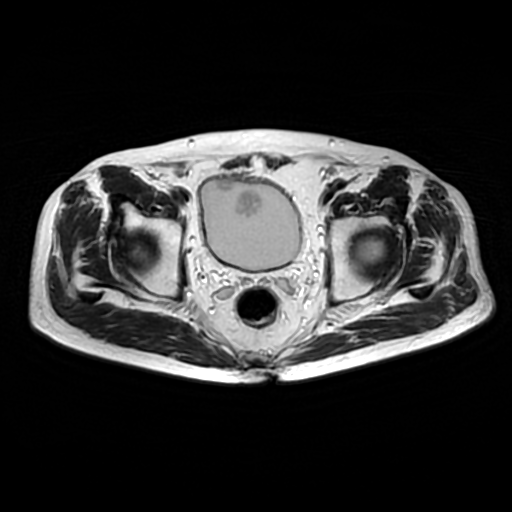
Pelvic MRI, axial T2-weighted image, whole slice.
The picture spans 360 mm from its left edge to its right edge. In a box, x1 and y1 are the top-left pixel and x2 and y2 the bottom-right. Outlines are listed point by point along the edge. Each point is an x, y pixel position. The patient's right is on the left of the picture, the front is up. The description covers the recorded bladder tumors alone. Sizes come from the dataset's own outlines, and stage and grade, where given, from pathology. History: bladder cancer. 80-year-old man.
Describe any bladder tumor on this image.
There are two recorded tumor areas on this image, sized in this plane. Area 1: 23 x 19 mm. Area 2: 17 x 9 mm to the patient's right of the midline.
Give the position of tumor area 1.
Box x1=234 y1=190 x2=263 y2=217.
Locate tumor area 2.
Box x1=214 y1=178 x2=237 y2=190.
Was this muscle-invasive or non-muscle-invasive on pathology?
Each is recorded as non-muscle-invasive (pT1), high grade.